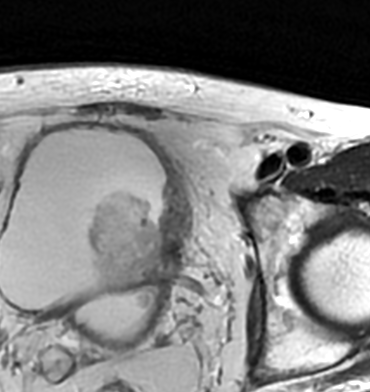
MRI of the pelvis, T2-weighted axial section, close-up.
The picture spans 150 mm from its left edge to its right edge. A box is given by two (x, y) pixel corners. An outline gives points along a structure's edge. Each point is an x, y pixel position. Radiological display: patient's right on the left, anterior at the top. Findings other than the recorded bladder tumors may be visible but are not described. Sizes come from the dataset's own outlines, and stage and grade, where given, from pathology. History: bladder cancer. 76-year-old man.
A tumor is seen; it measures 55 x 46 mm on this slice.
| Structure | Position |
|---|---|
| tumor | outline (172, 174) (177, 174) (189, 208) (189, 227) (177, 245) (182, 260) (168, 295) (148, 304) (141, 295) (153, 279) (149, 274) (118, 285) (96, 279) (90, 215) (96, 203) (125, 191) (149, 201) (146, 214) (155, 222) |
Pathology: muscle-invasive bladder cancer, pT2, high grade.